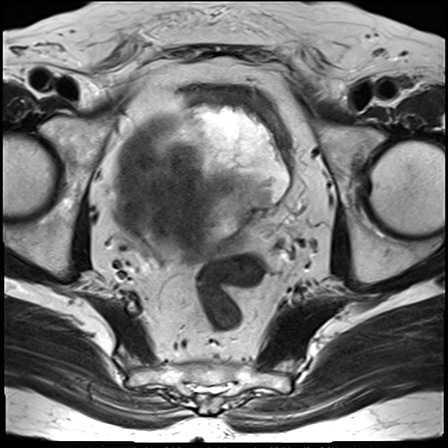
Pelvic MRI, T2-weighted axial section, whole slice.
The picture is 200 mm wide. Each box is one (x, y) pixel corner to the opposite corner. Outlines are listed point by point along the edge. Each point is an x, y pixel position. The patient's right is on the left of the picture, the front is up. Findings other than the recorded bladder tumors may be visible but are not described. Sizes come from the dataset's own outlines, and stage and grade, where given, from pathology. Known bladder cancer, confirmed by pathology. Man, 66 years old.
There is a bladder mass, 2.9 x 2.1 cm on this image.
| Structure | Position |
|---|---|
| bladder mass | outline 241,174 272,178 272,205 266,210 247,214 240,224 233,226 220,214 219,207 230,184 |
Pathology: non-muscle-invasive bladder cancer, pTa, low grade.